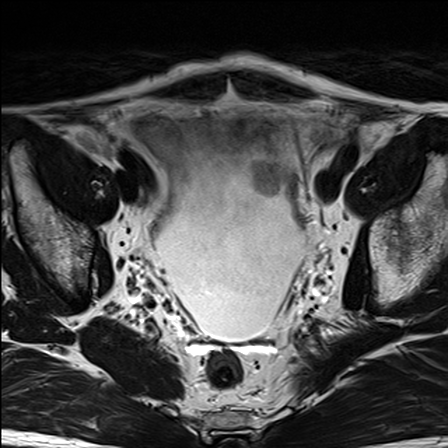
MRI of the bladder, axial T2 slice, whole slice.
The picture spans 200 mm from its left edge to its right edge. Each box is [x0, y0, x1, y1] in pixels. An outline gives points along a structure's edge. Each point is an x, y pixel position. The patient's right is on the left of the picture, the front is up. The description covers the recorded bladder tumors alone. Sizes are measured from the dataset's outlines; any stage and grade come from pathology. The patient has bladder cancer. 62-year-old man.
A bladder tumor measures 21 x 17 mm in this plane.
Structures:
- Bladder tumor: outline 255,157 273,160 279,167 283,184 276,195 270,198 252,191 254,185 248,177 247,164 248,160
Pathology: muscle-invasive bladder cancer, pT2, high grade.